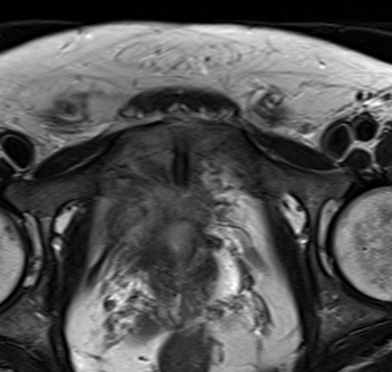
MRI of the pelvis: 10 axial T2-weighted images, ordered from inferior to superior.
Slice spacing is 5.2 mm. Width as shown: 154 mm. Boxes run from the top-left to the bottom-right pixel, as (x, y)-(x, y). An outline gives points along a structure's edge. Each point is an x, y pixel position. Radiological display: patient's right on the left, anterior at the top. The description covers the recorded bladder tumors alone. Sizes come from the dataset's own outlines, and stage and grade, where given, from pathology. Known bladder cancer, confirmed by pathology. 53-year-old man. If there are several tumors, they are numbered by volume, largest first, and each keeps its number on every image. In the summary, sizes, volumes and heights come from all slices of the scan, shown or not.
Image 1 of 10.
The slice passes just below the recorded tumor.
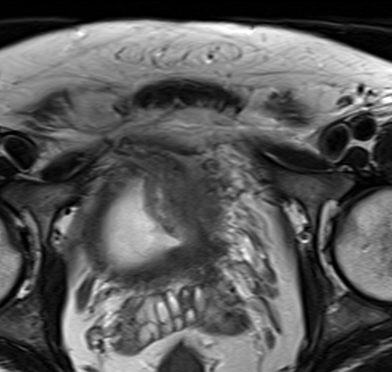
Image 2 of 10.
A tumor is seen; it measures 3.0 x 1.5 cm on this slice. It is larger on other slices. Position: tumor box (141, 178)-(189, 243).
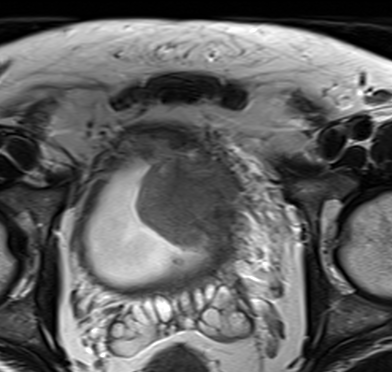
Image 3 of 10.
A tumor is seen; it measures 4.0 x 3.0 cm on this slice. Position: tumor box (133, 157)-(232, 248).
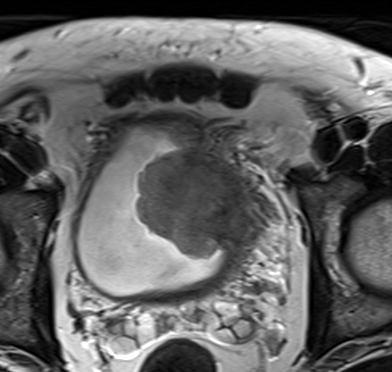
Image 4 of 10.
There is a tumor, 5.0 x 3.8 cm on this image. Position: tumor box (135, 146)-(246, 259).
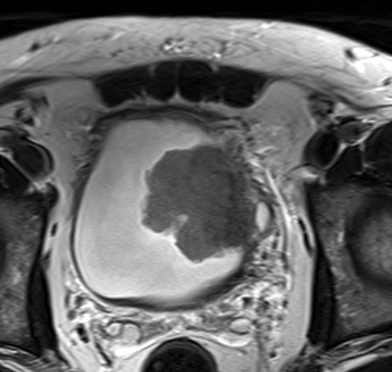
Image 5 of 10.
There is a tumor, 4.8 x 4.3 cm on this image. Position: tumor box (140, 143)-(243, 262).
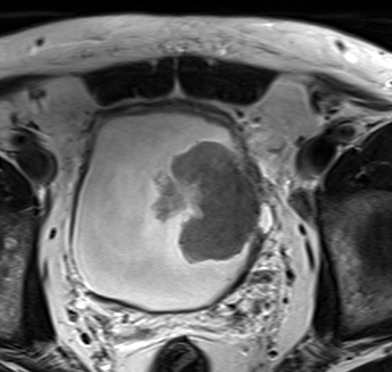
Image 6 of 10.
There is a tumor, 4.9 x 4.7 cm on this image. Position: tumor box (148, 141)-(262, 264).
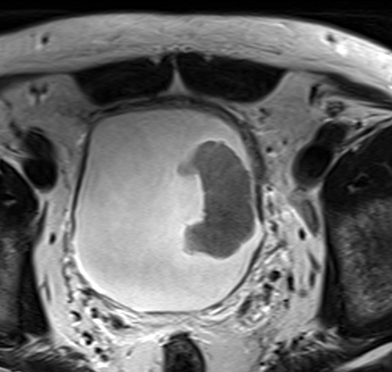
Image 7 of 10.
There is a tumor, 4.8 x 3.7 cm on this image. Position: tumor box (176, 140)-(256, 259).
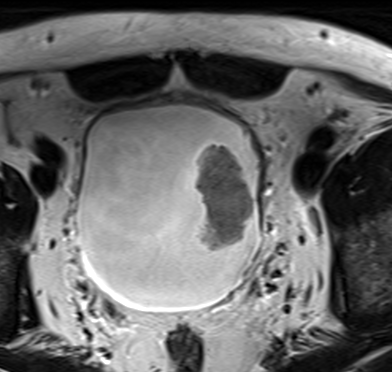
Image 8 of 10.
A tumor is seen; it measures 4.3 x 2.6 cm on this slice. Its largest section is on another slice. Position: tumor box (194, 143)-(254, 251).
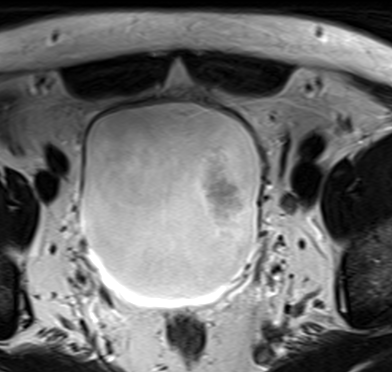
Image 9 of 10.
A tumor is seen; it measures 3.7 x 1.8 cm on this slice. Its largest section is on another slice. Position: tumor box (198, 148)-(245, 239).
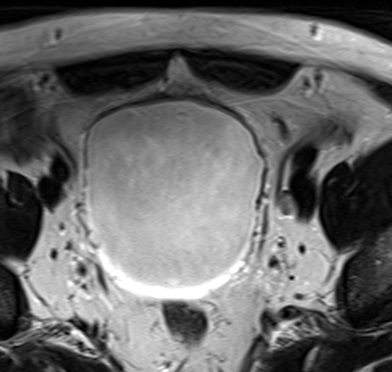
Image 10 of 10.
The slice passes just above the recorded tumor.
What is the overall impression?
A single bladder tumor is recorded. The tumor: 4.9 x 4.7 x 4.2 cm, about 40 mL; largest cross-section at or near image 6. Pathology result: pT2, invading muscle; high grade.